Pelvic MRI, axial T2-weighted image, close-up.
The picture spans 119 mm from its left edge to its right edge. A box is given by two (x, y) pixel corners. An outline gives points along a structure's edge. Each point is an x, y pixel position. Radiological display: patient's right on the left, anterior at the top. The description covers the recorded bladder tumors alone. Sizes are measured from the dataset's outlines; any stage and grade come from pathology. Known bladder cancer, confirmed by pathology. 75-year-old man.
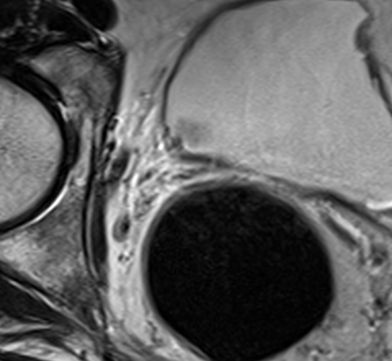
Findings: There is a mass to the patient's right of the midline, 1.3 x 1.1 cm on this image.
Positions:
- Mass: box (170, 115)-(210, 147)
Recorded pathology: non-muscle-invasive, Ta.